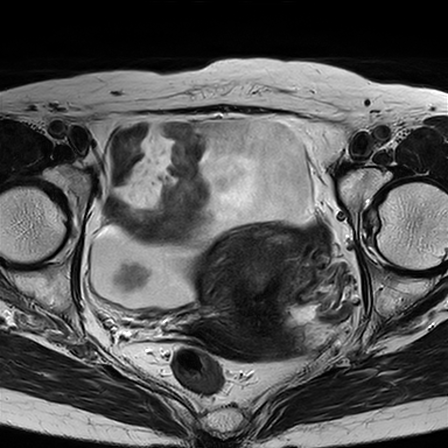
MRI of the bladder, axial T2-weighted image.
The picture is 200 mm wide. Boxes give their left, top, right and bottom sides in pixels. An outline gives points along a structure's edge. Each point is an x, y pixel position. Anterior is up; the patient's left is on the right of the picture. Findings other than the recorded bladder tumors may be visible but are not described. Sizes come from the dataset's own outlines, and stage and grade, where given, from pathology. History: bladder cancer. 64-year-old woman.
A bladder mass is seen on the patient's right; it measures 20 x 14 mm on this slice. This slice lies above its largest section.
Positions:
- Bladder mass: outline (121, 261) (137, 261) (147, 265) (151, 268) (148, 282) (144, 286) (134, 286) (130, 289) (113, 286) (110, 280)